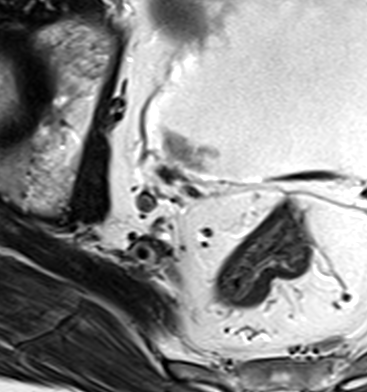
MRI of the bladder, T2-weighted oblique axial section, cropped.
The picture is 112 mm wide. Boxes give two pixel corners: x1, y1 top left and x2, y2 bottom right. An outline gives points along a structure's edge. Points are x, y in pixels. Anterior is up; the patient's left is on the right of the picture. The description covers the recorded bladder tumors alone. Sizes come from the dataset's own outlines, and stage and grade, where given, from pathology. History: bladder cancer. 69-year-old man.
A bladder tumor is seen to the patient's right of the midline; it measures 21 x 13 mm on this slice.
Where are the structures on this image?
The bladder tumor is seen at outline 158,125 164,125 179,134 193,146 205,144 215,148 219,152 217,158 211,158 209,154 203,156 203,164 209,170 207,172 189,170 174,160 166,160 158,136.
Pathology result: pTa, non-invasive papillary carcinoma; low grade.